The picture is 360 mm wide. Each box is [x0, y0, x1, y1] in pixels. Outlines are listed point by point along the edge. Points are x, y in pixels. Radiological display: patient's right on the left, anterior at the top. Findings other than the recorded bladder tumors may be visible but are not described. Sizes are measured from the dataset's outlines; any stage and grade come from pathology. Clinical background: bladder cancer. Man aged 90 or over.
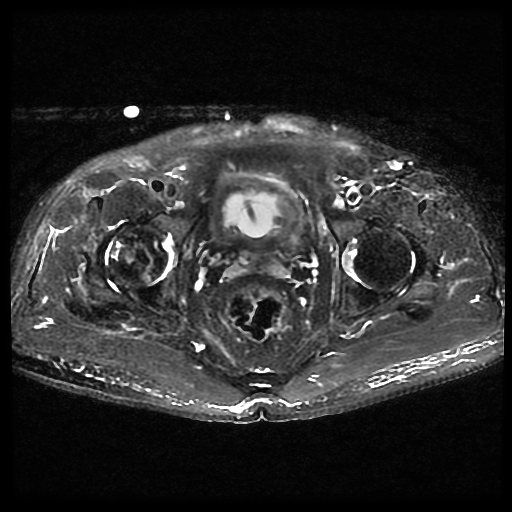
Bladder MRI, axial T2 slice.
The mass occupies outline 281,195 286,199 289,199 290,197 297,199 302,208 302,215 304,216 301,220 303,234 290,243 286,242 280,235 271,230 273,227 280,225 284,221 284,209 275,200 275,197.
A mass on the patient's left measures 3.5 x 2.5 cm in this plane. Its largest section is on another slice.